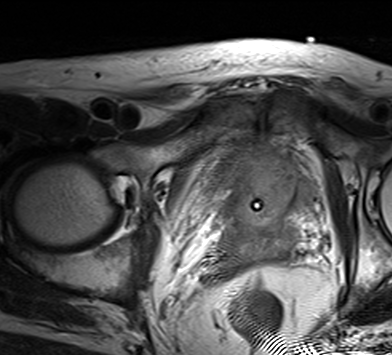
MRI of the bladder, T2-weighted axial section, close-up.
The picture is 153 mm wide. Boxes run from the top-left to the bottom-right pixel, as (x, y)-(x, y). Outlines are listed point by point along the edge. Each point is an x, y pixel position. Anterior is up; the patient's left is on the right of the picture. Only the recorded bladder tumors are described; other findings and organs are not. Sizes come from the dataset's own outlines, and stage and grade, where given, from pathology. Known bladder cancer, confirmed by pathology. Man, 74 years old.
A bladder mass is seen; it measures 34 x 19 mm on this slice.
The bladder mass is seen at box (243, 153)-(320, 210).
Pathology recorded a high-grade, muscle-invasive tumor (pT4).